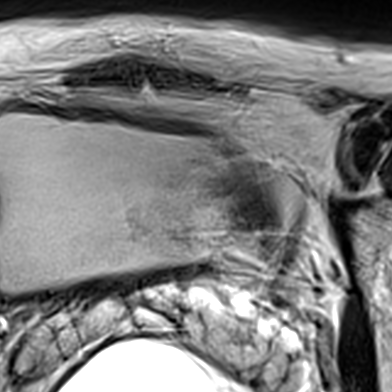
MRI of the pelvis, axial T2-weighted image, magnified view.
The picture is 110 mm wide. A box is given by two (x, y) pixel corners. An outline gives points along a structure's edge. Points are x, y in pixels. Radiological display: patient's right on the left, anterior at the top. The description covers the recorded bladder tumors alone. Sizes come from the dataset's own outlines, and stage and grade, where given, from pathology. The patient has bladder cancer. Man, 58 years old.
Findings: A bladder mass is seen; it measures 10 x 8 mm on this slice. Its largest section is on another slice.
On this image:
- Bladder mass: box (125, 211)-(151, 242)